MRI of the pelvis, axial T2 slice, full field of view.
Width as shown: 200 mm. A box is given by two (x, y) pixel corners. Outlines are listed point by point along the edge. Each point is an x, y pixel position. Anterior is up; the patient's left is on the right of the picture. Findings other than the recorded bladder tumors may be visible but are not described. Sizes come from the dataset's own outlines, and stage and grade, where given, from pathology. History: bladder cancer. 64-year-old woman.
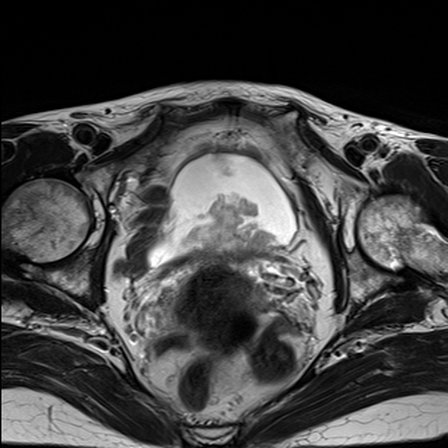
[{"name": "mass", "at": "outline (231, 191) (247, 196) (259, 207) (258, 214) (244, 216) (242, 224) (255, 223) (252, 234) (259, 228) (276, 234) (282, 245) (235, 251) (179, 248) (184, 234) (193, 226) (214, 219) (196, 217) (198, 214) (210, 206) (219, 192)"}]
There is a mass, 46 x 28 mm on this image.
Pathology recorded a low-grade, non-muscle-invasive tumor (pTa).